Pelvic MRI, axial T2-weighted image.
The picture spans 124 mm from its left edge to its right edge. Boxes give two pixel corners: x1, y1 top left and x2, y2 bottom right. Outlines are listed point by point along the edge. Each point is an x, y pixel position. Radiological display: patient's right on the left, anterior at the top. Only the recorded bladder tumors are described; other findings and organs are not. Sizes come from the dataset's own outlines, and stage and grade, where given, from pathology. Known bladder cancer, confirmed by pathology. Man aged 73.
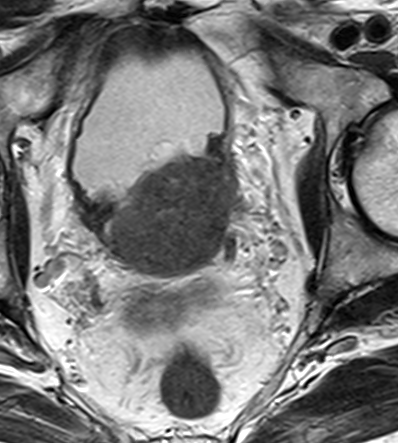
The mass occupies box x1=96 y1=154 x2=236 y2=278.
A mass measures 4.8 x 3.6 cm in this plane.
On pathology this was muscle-invasive (T3, invading perivesical tissue) and high grade.